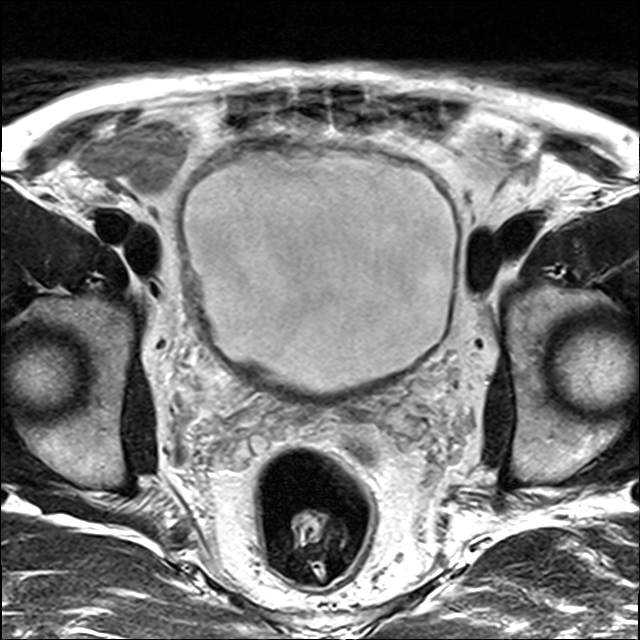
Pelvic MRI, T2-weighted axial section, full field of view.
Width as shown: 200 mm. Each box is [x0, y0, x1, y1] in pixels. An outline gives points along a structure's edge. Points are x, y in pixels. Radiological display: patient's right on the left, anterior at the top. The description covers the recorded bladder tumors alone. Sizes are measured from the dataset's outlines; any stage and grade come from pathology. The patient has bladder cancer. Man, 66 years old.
A mass on the patient's right measures 29 x 8 mm in this plane. It is larger on other slices.
Mass: outline 183,261 191,265 195,276 200,319 205,323 213,339 213,345 209,348 204,347 195,337 178,301 180,268.